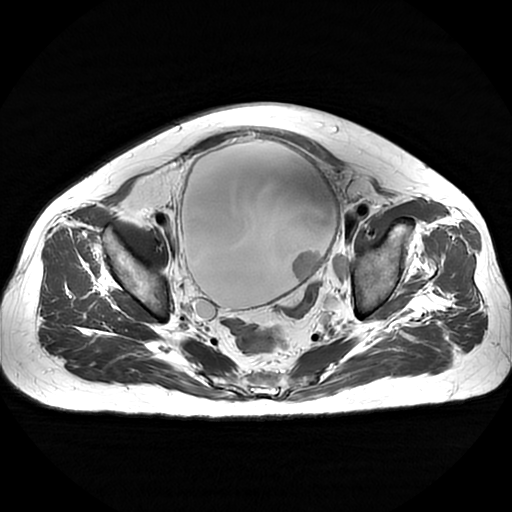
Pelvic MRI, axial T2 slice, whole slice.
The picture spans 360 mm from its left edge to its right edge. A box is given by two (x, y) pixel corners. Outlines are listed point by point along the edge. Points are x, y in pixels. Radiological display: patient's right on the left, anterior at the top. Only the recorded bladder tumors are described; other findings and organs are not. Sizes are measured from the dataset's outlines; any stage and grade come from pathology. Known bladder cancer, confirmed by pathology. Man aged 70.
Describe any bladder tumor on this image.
A mass is seen on the patient's left; it measures 2.5 x 1.9 cm on this slice.
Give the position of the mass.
Box (292, 250)-(322, 281).
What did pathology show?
Pathology: non-muscle-invasive bladder cancer, pT1, high grade.